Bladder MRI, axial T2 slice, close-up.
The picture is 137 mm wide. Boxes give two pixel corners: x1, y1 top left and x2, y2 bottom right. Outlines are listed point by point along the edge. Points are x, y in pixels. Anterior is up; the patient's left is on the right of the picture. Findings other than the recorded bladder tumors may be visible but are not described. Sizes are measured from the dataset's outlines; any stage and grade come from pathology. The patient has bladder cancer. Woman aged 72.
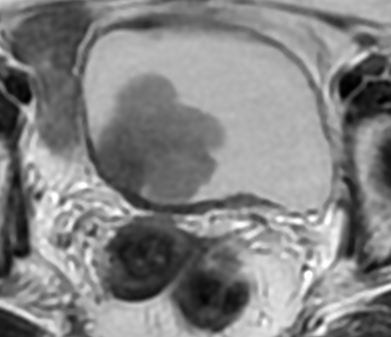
Bladder mass: outline 145,73 163,73 177,85 183,105 227,131 227,141 211,151 217,165 181,203 153,201 145,183 139,193 101,169 99,139 113,101.
There is a bladder mass, 4.8 x 4.7 cm on this image.
Pathology recorded a high-grade, muscle-invasive tumor (pT2).